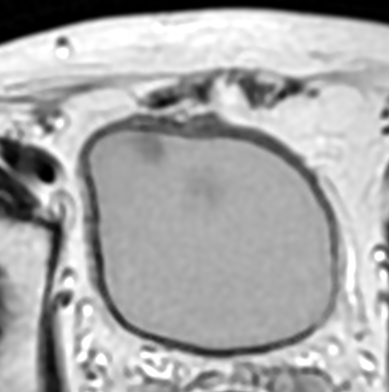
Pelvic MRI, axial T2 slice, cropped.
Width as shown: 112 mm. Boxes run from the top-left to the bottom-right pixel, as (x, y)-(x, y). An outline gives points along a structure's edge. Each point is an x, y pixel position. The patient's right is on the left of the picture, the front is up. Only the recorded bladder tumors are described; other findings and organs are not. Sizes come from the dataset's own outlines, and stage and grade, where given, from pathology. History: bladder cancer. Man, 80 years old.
Findings: There are two recorded tumor areas on this image, sized in this plane. Area 1: 1.8 x 1.4 cm, larger on other slices. Area 2: 1.2 x 0.9 cm to the patient's right of the midline.
Positions:
- Tumor area 1: outline (182, 165) (209, 167) (219, 175) (224, 179) (226, 204) (216, 206) (209, 202) (194, 202) (184, 206) (182, 202) (187, 182)
- Tumor area 2: box (127, 132)-(168, 163)
Each is recorded as non-muscle-invasive (pT1), high grade.